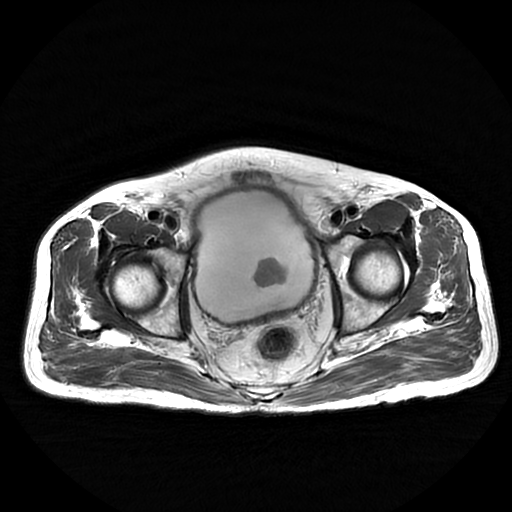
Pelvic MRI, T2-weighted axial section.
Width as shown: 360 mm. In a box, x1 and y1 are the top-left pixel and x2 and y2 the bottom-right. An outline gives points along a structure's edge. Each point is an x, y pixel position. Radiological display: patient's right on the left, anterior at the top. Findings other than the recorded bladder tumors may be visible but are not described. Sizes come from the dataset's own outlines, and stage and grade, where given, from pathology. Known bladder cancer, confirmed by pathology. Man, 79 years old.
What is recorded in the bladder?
A tumor is seen; it measures 27 x 26 mm on this slice.
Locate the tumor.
Box x1=252 y1=256 x2=285 y2=291.
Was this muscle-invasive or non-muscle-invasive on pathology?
Pathology: muscle-invasive bladder cancer, pT2, high grade.